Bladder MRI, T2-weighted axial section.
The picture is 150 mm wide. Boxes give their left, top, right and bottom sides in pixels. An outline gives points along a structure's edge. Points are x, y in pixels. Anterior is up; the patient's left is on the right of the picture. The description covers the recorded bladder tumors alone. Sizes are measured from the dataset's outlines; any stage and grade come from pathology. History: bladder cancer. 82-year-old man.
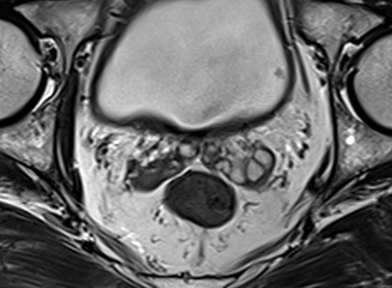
Three tumor areas are recorded; sizes are in this plane. Area 1: 14 x 5 mm, largest section on another slice. Area 2: 6 x 5 mm on the patient's left. Area 3: 5 x 4 mm to the patient's left of the midline. The recorded areas partly overlap.
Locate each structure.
Tumor area 1 is seen at box left=218, top=106, right=253, bottom=119.
Tumor area 2 occupies box left=274, top=67, right=287, bottom=78.
Tumor area 3 lies at box left=274, top=67, right=283, bottom=78.
Pathology, the same for each: non-muscle-invasive, pTa, low grade.